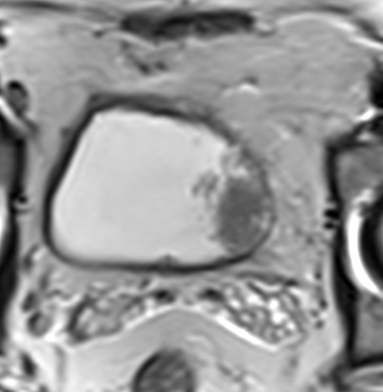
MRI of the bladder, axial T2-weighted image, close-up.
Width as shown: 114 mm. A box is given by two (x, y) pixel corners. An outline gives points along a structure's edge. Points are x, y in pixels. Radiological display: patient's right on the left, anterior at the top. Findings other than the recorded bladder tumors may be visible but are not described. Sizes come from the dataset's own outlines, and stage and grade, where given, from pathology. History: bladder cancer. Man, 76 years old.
There is a bladder tumor to the patient's left of the midline, 34 x 24 mm on this image.
Bladder tumor: outline (230, 145) (241, 145) (257, 164) (268, 206) (265, 237) (237, 253) (210, 237) (206, 199) (191, 191).
Recorded pathology: non-muscle-invasive, Ta.